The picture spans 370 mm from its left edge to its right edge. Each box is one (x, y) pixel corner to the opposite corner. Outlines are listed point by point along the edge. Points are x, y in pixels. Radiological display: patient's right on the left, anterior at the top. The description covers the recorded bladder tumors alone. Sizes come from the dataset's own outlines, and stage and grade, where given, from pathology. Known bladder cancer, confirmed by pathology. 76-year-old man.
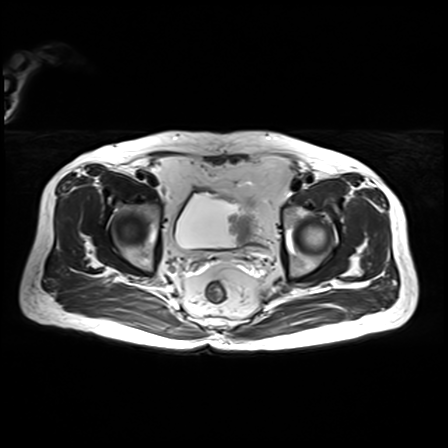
MRI of the bladder, axial T2-weighted image, whole slice.
A mass measures 3.2 x 2.6 cm in this plane.
The mass is seen at box (227, 213) to (254, 248).
Pathology: non-muscle-invasive bladder cancer, pTa, low grade.